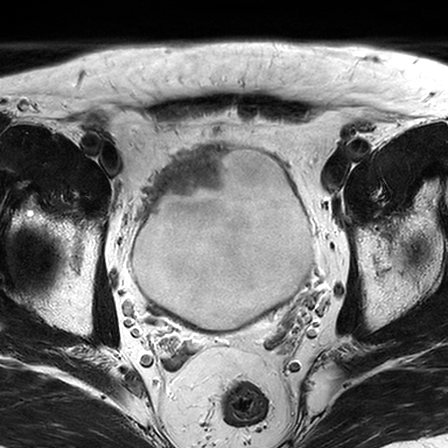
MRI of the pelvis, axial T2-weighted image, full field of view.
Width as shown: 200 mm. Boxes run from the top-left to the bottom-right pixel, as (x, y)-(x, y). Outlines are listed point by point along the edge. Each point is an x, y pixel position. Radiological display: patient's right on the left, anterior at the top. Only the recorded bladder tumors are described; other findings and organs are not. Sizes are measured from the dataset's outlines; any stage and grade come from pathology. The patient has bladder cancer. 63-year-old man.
The bladder mass lies at outline (196, 144) (223, 145) (228, 148) (222, 162) (222, 188) (190, 195) (167, 193) (156, 211) (140, 217) (144, 197) (162, 165) (173, 159) (176, 149) (190, 148).
There is a bladder mass to the patient's right of the midline, 50 x 27 mm on this image.
On pathology this was muscle-invasive (T3, invading perivesical tissue) and high grade.